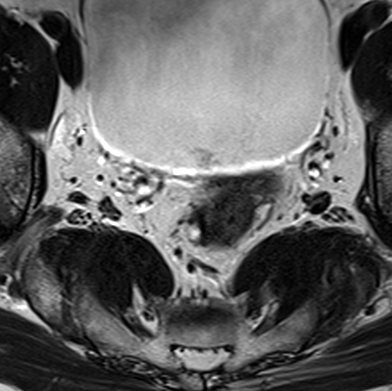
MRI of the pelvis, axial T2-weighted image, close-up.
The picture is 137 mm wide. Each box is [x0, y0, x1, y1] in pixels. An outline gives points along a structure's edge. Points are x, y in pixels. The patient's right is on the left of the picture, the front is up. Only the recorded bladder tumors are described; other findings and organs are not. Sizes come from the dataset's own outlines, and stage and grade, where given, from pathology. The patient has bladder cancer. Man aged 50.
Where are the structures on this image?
The bladder tumor is seen at box [189, 148, 220, 172].
A bladder tumor measures 1.3 x 0.8 cm in this plane. Its largest section is on another slice.